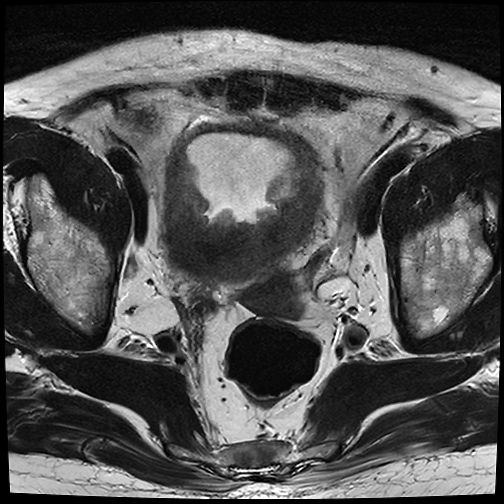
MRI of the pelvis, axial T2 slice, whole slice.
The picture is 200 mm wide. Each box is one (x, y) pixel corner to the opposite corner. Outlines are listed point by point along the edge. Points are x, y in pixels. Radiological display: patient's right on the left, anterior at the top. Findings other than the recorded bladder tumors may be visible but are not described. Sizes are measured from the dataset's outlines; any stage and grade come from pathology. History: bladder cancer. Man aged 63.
There is a bladder tumor, 75 x 64 mm on this image.
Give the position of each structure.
The bladder tumor lies at outline 284,130 308,140 323,178 322,202 306,239 280,266 263,273 219,284 179,277 162,255 158,219 160,175 171,149 185,149 215,210 230,209 239,221 253,222 273,178 296,178 293,155 281,140.
Pathology result: pT2, invading muscle; high grade.